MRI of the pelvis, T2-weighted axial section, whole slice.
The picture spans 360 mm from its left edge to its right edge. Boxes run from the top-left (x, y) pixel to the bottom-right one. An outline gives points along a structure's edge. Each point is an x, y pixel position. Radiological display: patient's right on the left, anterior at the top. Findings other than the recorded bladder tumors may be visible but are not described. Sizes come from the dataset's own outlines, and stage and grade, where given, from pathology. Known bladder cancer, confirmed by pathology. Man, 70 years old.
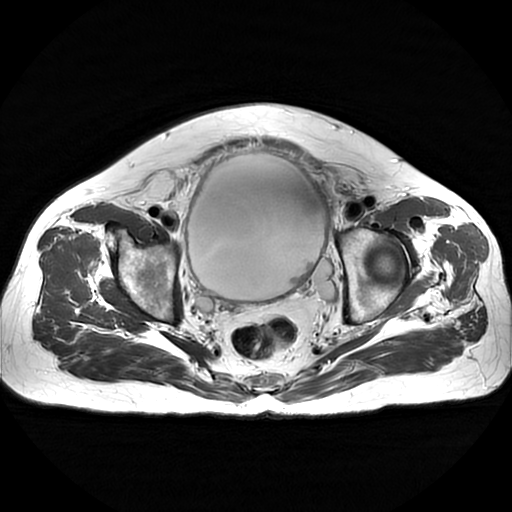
A tumor to the patient's left of the midline measures 24 x 10 mm in this plane. It is larger on other slices.
The tumor is seen at outline 311,262 313,263 308,276 304,280 304,282 297,288 294,289 295,284 289,281 292,277 294,278 299,277 306,270 306,265.